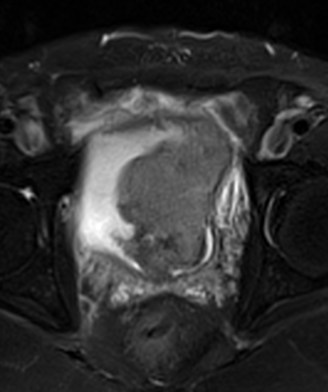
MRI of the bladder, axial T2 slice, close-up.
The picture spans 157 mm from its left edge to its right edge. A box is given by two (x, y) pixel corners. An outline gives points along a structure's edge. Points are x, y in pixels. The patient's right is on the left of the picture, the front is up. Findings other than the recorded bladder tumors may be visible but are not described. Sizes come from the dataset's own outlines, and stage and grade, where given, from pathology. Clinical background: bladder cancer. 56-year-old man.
There is a bladder tumor, 8.4 x 5.1 cm on this image.
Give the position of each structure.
Bladder tumor: outline (191, 115) (213, 119) (226, 132) (226, 157) (218, 189) (204, 216) (199, 260) (171, 278) (157, 280) (142, 275) (117, 241) (117, 231) (122, 236) (134, 231) (119, 218) (117, 176) (139, 154) (169, 139).
Pathology recorded a high-grade, muscle-invasive tumor (pT2).